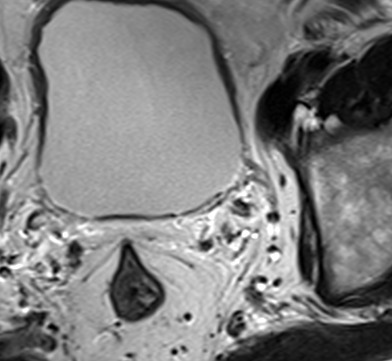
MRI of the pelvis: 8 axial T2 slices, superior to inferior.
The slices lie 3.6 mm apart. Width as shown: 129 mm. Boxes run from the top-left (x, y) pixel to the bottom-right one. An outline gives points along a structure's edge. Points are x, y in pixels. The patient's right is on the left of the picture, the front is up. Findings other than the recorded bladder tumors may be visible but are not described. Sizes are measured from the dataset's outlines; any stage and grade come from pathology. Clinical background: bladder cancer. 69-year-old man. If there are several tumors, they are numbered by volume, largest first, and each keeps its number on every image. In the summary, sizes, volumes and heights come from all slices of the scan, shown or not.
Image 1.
This image lies above the recorded tumor.
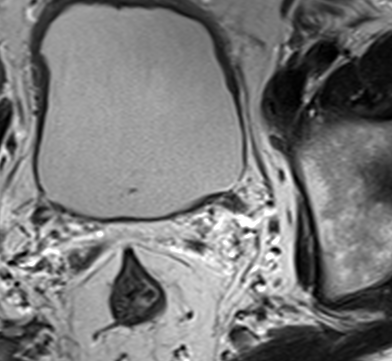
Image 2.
There are two recorded tumor areas on this image, sized in this plane. Tumor (larger area) at box (127, 185) to (139, 195): 5 x 3 mm, above its largest section. Tumor (smaller area) at box (119, 192) to (124, 199): 3 x 2 mm.
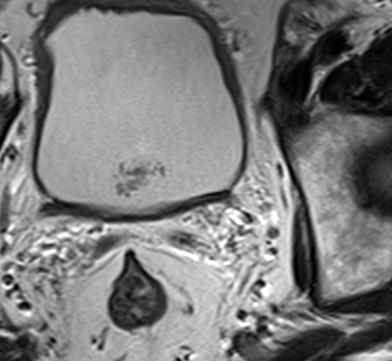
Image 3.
There is a bladder tumor, 20 x 12 mm on this image. This slice lies above its largest section. Position: bladder tumor box (110, 163) to (166, 197).
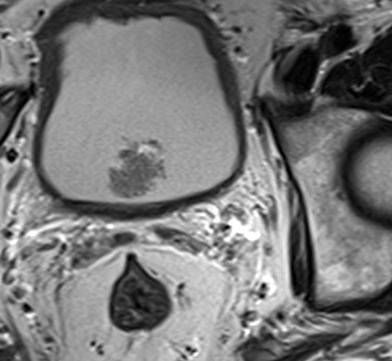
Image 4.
There is a bladder tumor, 25 x 20 mm on this image. Position: bladder tumor box (106, 133) to (168, 199).
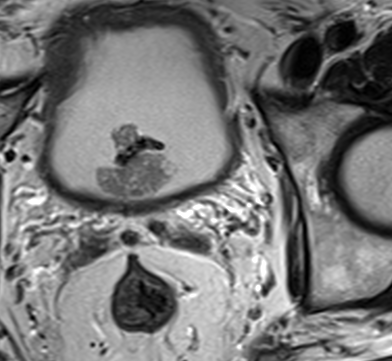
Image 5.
A bladder tumor is seen; it measures 28 x 26 mm on this slice. Position: bladder tumor box (94, 125) to (176, 199).
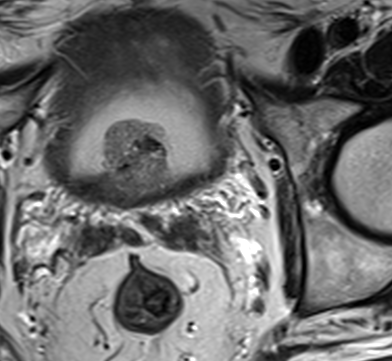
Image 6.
A bladder tumor measures 29 x 25 mm in this plane. Position: bladder tumor box (102, 119) to (172, 197).
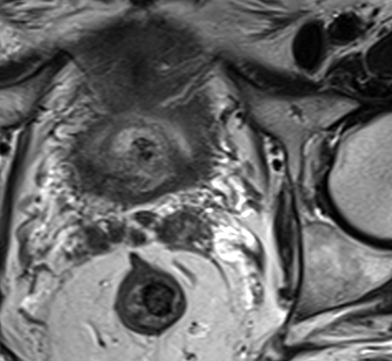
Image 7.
A bladder tumor measures 12 x 12 mm in this plane. This slice lies below its largest section. Position: bladder tumor box (127, 138) to (159, 168).
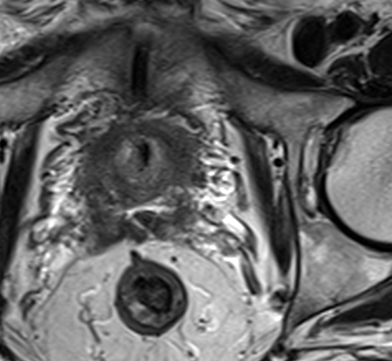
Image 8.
This image lies below the recorded tumor.
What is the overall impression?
A single bladder tumor is recorded. The tumor: 29 x 25 x 22 mm, about 5 mL; largest cross-section at or near image 6. Pathology recorded a low-grade, non-muscle-invasive tumor (pTa).